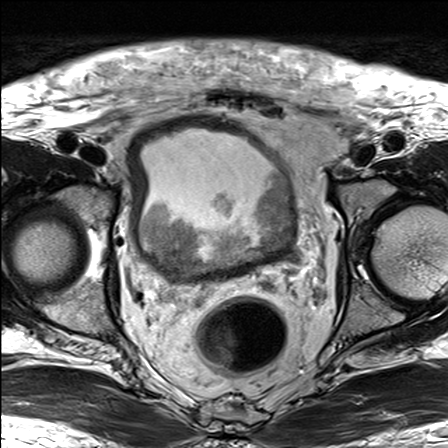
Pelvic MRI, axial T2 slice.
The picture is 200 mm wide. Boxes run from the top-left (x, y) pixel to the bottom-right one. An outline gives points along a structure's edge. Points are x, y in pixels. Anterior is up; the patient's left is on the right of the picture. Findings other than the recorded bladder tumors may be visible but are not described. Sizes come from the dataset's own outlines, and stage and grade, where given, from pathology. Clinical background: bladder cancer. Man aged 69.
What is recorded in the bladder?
There are two recorded tumor areas on this image, sized in this plane. Area 1: 71 x 40 mm. Area 2: 13 x 11 mm.
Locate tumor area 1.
Outline 270,167 279,170 294,202 291,237 283,247 224,270 179,276 143,245 143,213 153,200 163,200 175,217 184,216 198,227 233,224 238,217 249,244 255,245 258,224 252,212 269,189.
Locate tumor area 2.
Box (210, 190) to (234, 217).
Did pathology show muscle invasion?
Pathology: non-muscle-invasive bladder cancer, pTa, low grade.